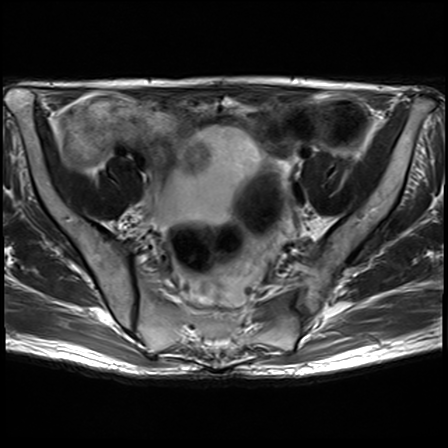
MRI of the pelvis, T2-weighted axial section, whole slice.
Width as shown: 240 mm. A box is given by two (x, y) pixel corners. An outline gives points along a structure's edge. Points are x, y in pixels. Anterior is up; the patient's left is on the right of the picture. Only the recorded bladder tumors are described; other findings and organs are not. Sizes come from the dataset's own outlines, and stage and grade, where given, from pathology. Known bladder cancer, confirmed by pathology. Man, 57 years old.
A mass measures 2.1 x 1.6 cm in this plane. It is larger on other slices.
The mass occupies outline (198, 143) (205, 143) (209, 147) (212, 158) (203, 170) (188, 175) (177, 165) (177, 161) (186, 150).